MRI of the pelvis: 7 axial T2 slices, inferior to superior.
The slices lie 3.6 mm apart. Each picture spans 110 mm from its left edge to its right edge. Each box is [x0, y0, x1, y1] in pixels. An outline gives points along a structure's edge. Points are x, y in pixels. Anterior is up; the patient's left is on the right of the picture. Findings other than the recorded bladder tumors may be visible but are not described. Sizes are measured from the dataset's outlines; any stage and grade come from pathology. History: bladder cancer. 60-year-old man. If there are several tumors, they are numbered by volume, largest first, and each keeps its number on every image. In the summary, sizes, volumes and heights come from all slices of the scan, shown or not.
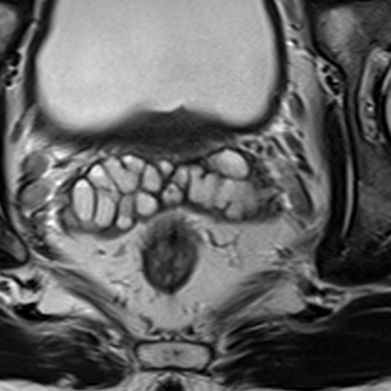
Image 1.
This image lies below the recorded tumor.
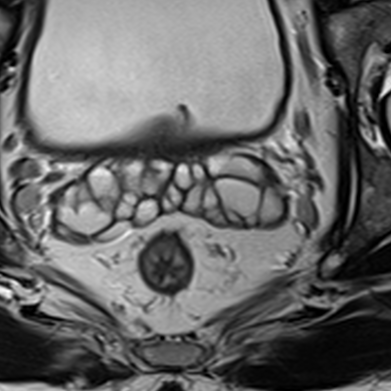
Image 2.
A tumor is seen; it measures 8 x 5 mm on this slice. This slice lies below its largest section. Position: tumor box [176, 105, 193, 130].
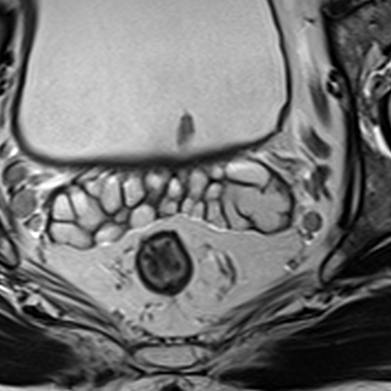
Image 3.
A tumor is seen; it measures 11 x 6 mm on this slice. Position: tumor box [176, 109, 195, 146].
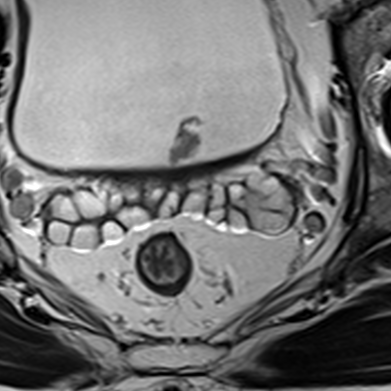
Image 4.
There is a tumor, 17 x 8 mm on this image. Position: tumor box [169, 116, 199, 168].
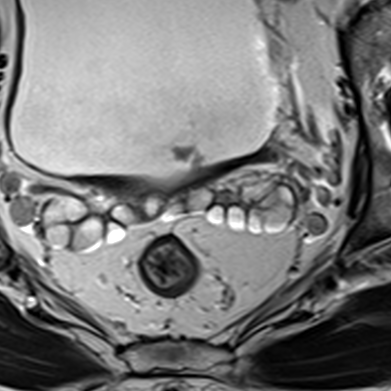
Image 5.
There is a tumor, 9 x 7 mm on this image. Position: tumor box [169, 143, 199, 164].
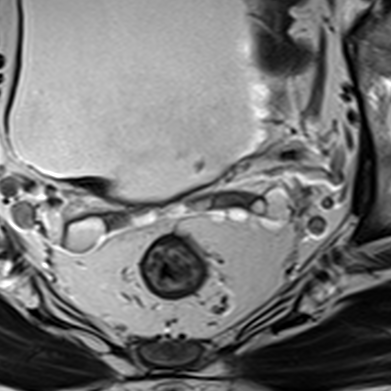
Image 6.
There is a tumor, 5 x 3 mm on this image. Its largest section is on another slice. Position: tumor box [192, 156, 204, 173].
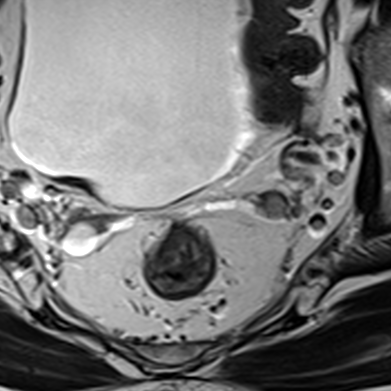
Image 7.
This image lies above the recorded tumor.
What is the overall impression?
- A single bladder tumor is recorded.
- The tumor: 17 x 8 x 18 mm; largest cross-section at or near image 4.
- On pathology this was non-muscle-invasive (Ta, non-invasive papillary carcinoma) and low grade.